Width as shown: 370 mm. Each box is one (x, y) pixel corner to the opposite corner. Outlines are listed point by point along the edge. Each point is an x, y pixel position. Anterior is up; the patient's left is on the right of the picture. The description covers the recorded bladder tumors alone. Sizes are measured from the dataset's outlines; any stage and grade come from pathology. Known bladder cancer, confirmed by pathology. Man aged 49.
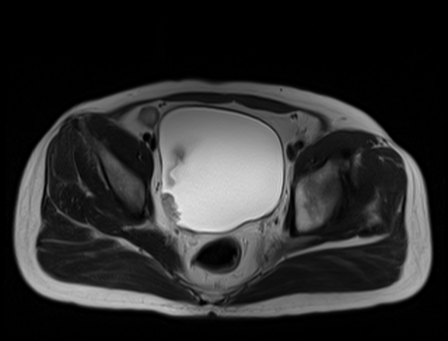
Pelvic MRI, axial T2 slice, full field of view.
There is a bladder mass to the patient's right of the midline, 2.9 x 1.3 cm on this image.
The bladder mass occupies box (161, 190) to (181, 223).
Pathology: non-muscle-invasive bladder cancer, pTa, low grade.